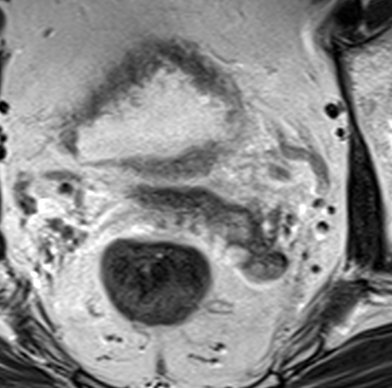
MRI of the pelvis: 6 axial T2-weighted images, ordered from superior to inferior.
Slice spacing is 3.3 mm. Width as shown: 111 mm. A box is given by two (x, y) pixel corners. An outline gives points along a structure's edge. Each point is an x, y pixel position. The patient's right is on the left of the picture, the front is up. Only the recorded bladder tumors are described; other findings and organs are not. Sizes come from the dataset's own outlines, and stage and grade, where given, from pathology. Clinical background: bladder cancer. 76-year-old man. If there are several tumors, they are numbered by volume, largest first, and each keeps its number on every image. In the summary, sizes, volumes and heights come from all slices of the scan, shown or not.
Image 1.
The slice passes just above the recorded tumor.
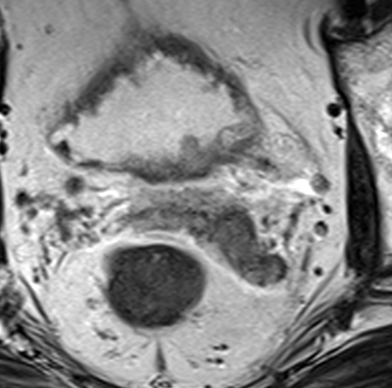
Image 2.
A bladder tumor measures 10 x 8 mm in this plane. Position: bladder tumor box (179, 135)-(204, 167).
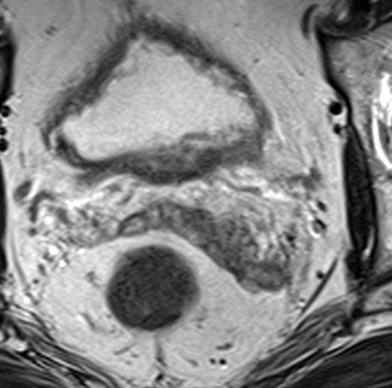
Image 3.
A bladder tumor is seen; it measures 15 x 5 mm on this slice. Position: bladder tumor box (176, 128)-(228, 145).
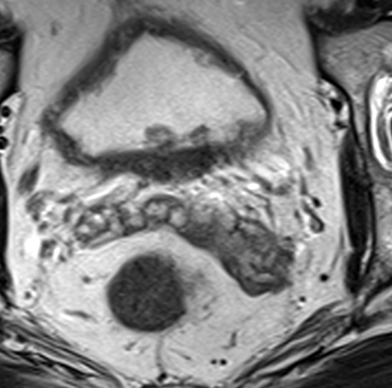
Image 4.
There is a bladder tumor, 19 x 9 mm on this image. Position: bladder tumor outline (197, 124) (206, 124) (208, 137) (197, 135) (186, 142) (177, 142) (164, 133) (157, 133) (155, 135) (157, 144) (153, 146) (144, 140) (144, 129) (148, 126) (166, 126) (177, 137) (186, 137).
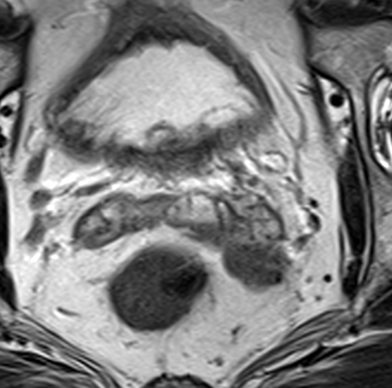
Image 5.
A bladder tumor measures 20 x 8 mm in this plane. Position: bladder tumor outline (159, 120) (170, 122) (181, 131) (197, 124) (210, 124) (210, 126) (208, 133) (197, 133) (190, 140) (181, 140) (166, 129) (157, 129) (146, 142) (144, 129).
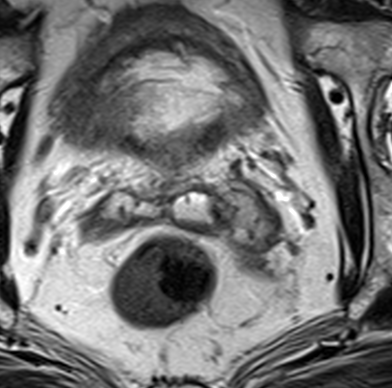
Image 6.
This image lies below the recorded tumor.
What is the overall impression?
There is one recorded bladder tumor. The tumor: 20 x 8 x 13 mm; largest cross-section at or near image 5. Recorded pathology: muscle-invasive, T2.